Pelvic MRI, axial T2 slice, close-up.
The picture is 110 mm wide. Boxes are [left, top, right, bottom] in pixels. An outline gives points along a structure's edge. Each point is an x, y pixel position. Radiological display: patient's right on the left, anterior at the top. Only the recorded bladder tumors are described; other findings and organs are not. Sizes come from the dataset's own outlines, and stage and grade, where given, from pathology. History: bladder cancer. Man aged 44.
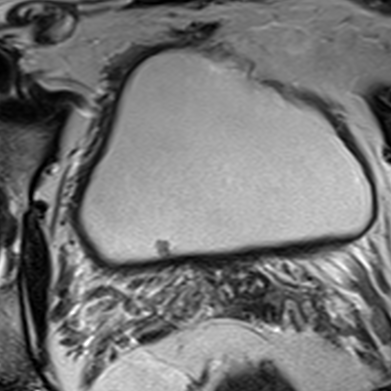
A bladder mass is seen to the patient's right of the midline; it measures 7 x 6 mm on this slice.
[{"name": "bladder mass", "at": "box [154, 238, 171, 257]"}]
On pathology this was non-muscle-invasive (Ta, non-invasive papillary carcinoma) and low grade.